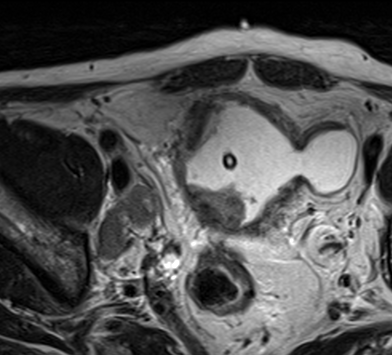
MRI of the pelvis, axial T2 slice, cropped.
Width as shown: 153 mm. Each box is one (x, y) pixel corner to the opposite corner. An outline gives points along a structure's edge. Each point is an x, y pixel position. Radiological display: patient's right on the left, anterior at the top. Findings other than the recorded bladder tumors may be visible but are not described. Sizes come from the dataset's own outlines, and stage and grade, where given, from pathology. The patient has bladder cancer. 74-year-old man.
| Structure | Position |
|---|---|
| tumor | box (185, 182) to (243, 227) |
There is a tumor, 2.7 x 1.4 cm on this image. It is larger on other slices.